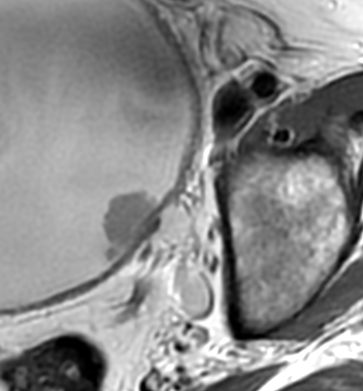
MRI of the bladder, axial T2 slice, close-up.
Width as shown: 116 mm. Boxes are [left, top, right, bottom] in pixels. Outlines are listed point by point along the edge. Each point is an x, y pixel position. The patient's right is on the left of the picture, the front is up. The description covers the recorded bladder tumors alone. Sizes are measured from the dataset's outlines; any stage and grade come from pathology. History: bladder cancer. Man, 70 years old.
There is a bladder tumor to the patient's left of the midline, 2.6 x 1.5 cm on this image.
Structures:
- Bladder tumor: outline 135,191 144,191 146,197 155,197 155,217 146,217 138,226 135,239 124,241 115,255 107,259 109,239 104,213 120,195
Pathology result: pT1, invading subepithelial connective tissue; high grade.